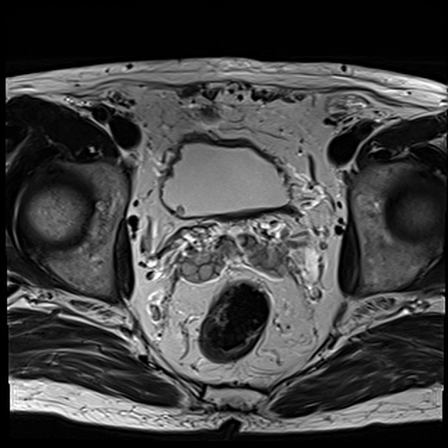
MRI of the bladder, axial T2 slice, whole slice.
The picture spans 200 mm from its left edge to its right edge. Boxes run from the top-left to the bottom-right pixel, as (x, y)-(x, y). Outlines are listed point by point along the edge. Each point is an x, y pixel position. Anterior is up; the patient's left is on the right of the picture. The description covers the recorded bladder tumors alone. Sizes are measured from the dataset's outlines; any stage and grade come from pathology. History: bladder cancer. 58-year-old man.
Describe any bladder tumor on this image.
A mass to the patient's right of the midline measures 5 x 4 mm in this plane.
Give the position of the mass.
Box (176, 206)-(184, 215).
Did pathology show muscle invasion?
Recorded pathology: non-muscle-invasive, Ta.